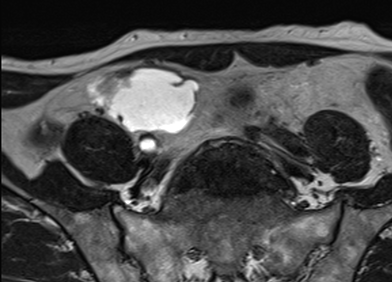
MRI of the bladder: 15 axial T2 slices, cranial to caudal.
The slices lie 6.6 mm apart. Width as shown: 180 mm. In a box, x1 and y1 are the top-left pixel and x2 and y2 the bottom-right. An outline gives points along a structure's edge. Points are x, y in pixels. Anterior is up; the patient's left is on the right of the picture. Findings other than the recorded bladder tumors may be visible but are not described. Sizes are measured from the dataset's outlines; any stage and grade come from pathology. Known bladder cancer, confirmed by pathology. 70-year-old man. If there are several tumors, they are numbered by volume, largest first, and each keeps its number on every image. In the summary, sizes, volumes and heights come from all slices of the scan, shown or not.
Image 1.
Tumor 3 at outline 107,78 129,79 129,82 118,87 110,95 109,107 106,109 105,97 101,93 99,87: 18 x 10 mm to the patient's right of the midline.
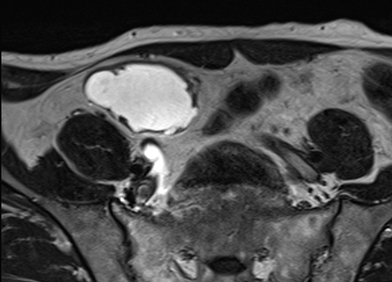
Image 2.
This image lies between recorded tumor areas.
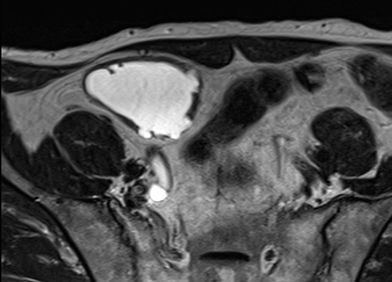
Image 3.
The slice passes between two recorded tumor areas.
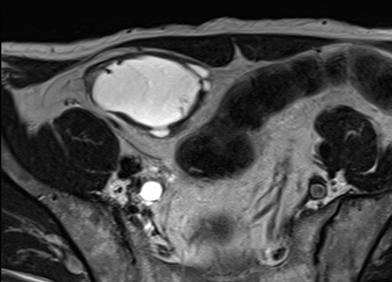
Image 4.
This image lies between recorded tumor areas.
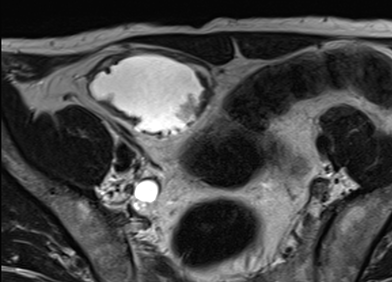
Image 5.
Tumor 4 at box x1=98 y1=92 x2=113 y2=105: 8 x 6 mm on the patient's right.
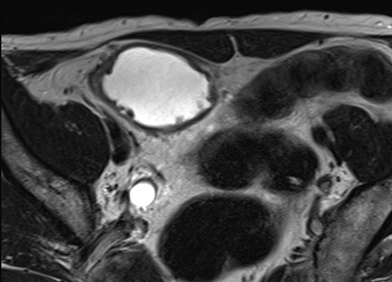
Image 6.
Three tumor areas are recorded; sizes are in this plane. Tumor 1 (larger area) at box x1=194 y1=99 x2=205 y2=109: 6 x 5 mm, above its largest section. Tumor 1 (smaller area) at box x1=174 y1=114 x2=182 y2=124: 6 x 5 mm on the patient's right. Tumor 2 at box x1=198 y1=99 x2=204 y2=110: 6 x 3 mm, above its largest section. The recorded areas partly overlap.
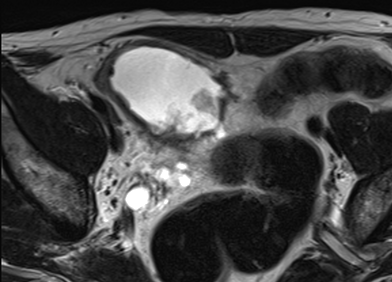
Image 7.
Two tumor areas are recorded; sizes are in this plane. Tumor 1 at box x1=147 y1=87 x2=216 y2=138: 35 x 22 mm, largest section on another slice. Tumor 2 at box x1=190 y1=88 x2=219 y2=117: 16 x 11 mm. Some of the recorded areas overlap.
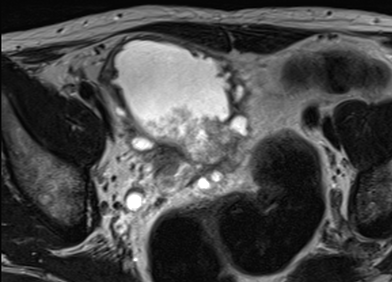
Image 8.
Tumor 1 at outline 179,102 197,114 213,114 241,136 232,151 204,163 177,192 160,192 158,177 177,170 181,151 173,144 155,143 133,114 156,113: 51 x 43 mm, larger on other slices.
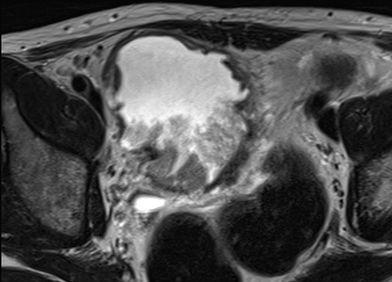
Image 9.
Tumor 1 at box x1=121 y1=92 x2=246 y2=188: 59 x 43 mm.
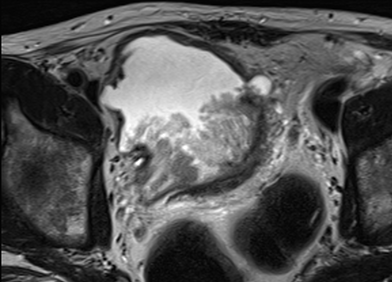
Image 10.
Tumor 1 at box x1=120 y1=83 x2=262 y2=199: 74 x 48 mm.
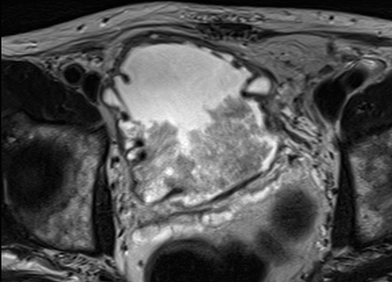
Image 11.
Tumor 1 at box x1=125 y1=92 x2=272 y2=204: 69 x 55 mm.
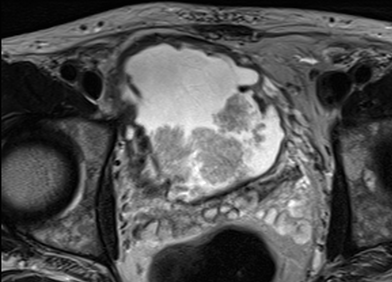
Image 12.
Tumor 1 at box x1=141 y1=90 x2=264 y2=201: 62 x 42 mm.
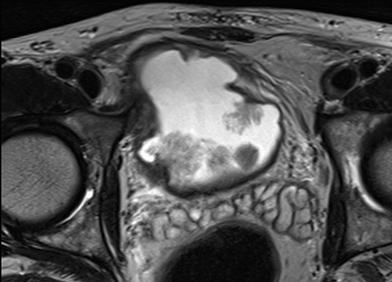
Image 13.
There are two recorded tumor areas on this image, sized in this plane. Tumor 1 (larger area) at box x1=143 y1=129 x2=234 y2=186: 43 x 27 mm, larger on other slices. Tumor 1 (smaller area) at box x1=219 y1=98 x2=262 y2=135: 21 x 18 mm.
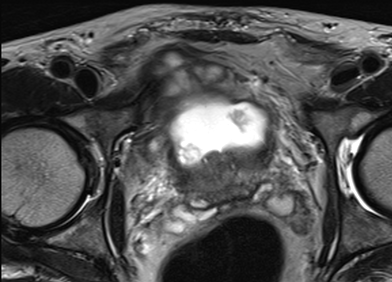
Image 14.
There are two recorded tumor areas on this image, sized in this plane. Tumor 1 (larger area) at box x1=174 y1=134 x2=203 y2=162: 16 x 11 mm, below its largest section. Tumor 1 (smaller area) at box x1=227 y1=107 x2=253 y2=132: 13 x 12 mm.
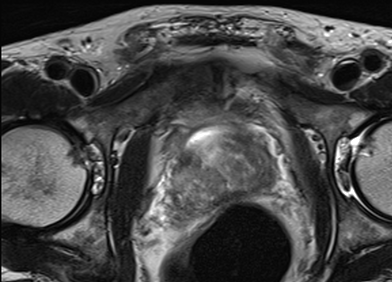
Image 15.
This image lies below the recorded tumors.
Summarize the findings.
- Four bladder tumors are recorded.
- Tumor 1: 68 x 54 x 59 mm, about 65 mL; largest cross-section at or near image 10.
- Tumor 2: 16 x 11 x 13 mm; largest cross-section at or near image 7.
- Tumor 3: 13 x 11 mm to the patient's right of the midline; largest cross-section at or near image 1.
- Tumor 4: 8 x 6 mm on the patient's right; largest cross-section at or near image 5.
- Each is recorded as non-muscle-invasive (pTa), high grade.